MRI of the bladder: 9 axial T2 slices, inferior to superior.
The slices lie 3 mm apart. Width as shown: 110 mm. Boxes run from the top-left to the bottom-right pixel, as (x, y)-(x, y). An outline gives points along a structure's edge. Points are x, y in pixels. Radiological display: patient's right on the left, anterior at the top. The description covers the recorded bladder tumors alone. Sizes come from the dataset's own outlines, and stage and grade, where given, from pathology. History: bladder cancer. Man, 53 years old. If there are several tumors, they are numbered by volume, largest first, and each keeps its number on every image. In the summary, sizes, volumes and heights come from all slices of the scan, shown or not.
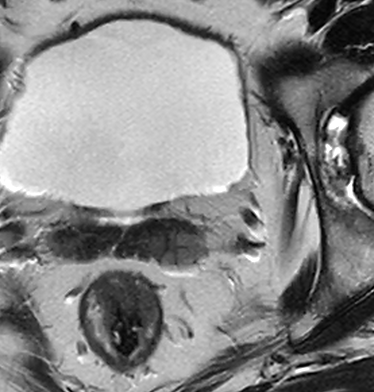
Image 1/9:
The slice passes just below the recorded tumor.
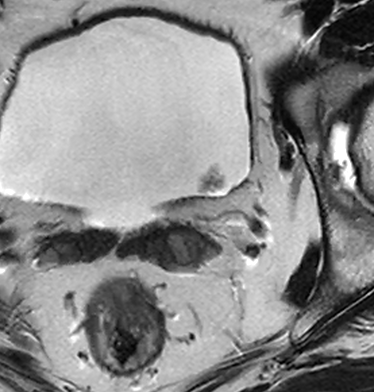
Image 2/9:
There is a bladder mass on the patient's left, 10 x 8 mm on this image. This slice lies below its largest section. Position: bladder mass box (198, 163)-(226, 191).
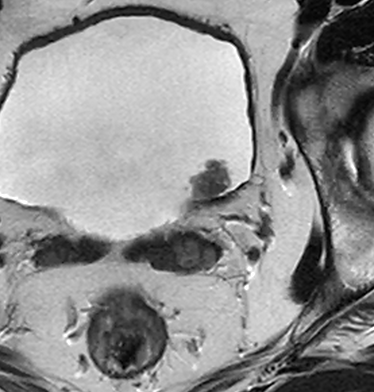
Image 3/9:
A bladder mass is seen to the patient's left of the midline; it measures 1.8 x 1.0 cm on this slice. This slice lies below its largest section. Position: bladder mass box (185, 158)-(228, 203).
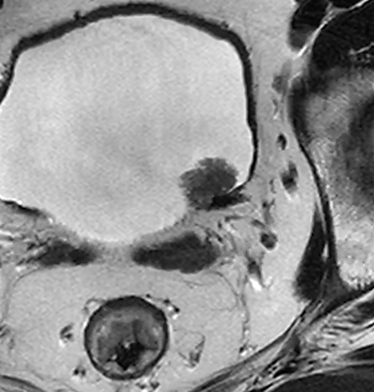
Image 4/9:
A bladder mass to the patient's left of the midline measures 1.9 x 1.3 cm in this plane. Position: bladder mass box (178, 157)-(237, 208).
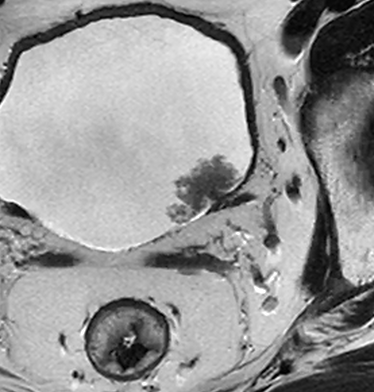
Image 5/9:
A bladder mass is seen to the patient's left of the midline; it measures 2.6 x 1.4 cm on this slice. Position: bladder mass box (165, 154)-(241, 223).
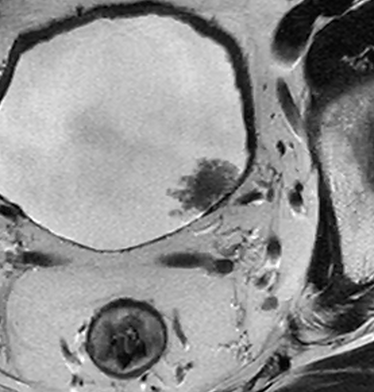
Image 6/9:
There is a bladder mass to the patient's left of the midline, 2.5 x 1.4 cm on this image. Position: bladder mass box (166, 155)-(237, 218).
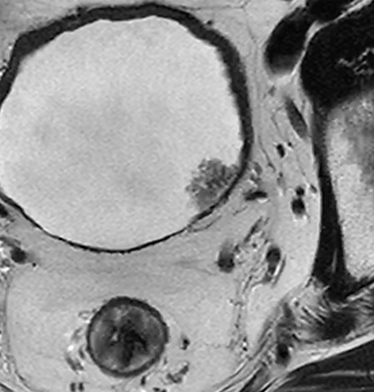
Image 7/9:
There is a bladder mass on the patient's left, 1.8 x 1.3 cm on this image. Position: bladder mass box (184, 159)-(238, 210).
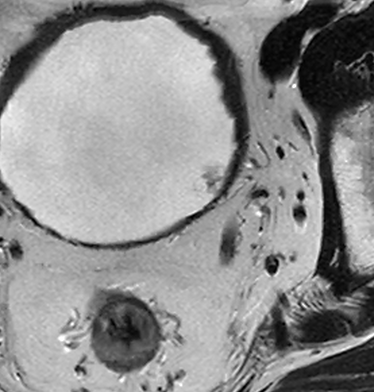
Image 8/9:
A bladder mass on the patient's left measures 9 x 8 mm in this plane. Its largest section is on another slice. Position: bladder mass box (198, 163)-(222, 192).
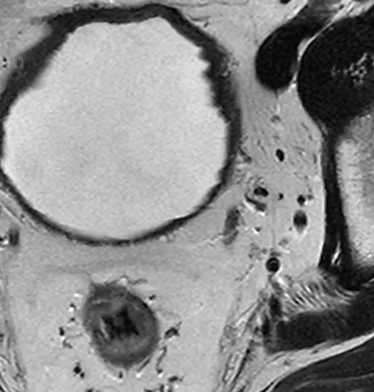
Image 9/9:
The slice passes just above the recorded tumor.
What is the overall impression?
There is one recorded bladder tumor. The tumor: 2.6 x 1.4 x 2.1 cm to the patient's left of the midline, about 3 mL; largest cross-section at or near image 5. Pathology: non-muscle-invasive bladder cancer, pTa, low grade.